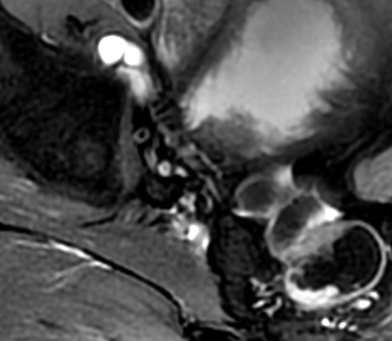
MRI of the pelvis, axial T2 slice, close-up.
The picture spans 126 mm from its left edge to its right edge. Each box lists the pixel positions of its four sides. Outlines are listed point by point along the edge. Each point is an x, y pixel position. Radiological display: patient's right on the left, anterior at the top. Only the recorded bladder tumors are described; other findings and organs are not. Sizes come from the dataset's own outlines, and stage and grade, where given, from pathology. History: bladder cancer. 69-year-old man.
There is a tumor to the patient's right of the midline, 2.3 x 1.7 cm on this image.
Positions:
- Tumor: outline (227, 110) (234, 110) (238, 116) (247, 112) (256, 118) (249, 127) (262, 131) (258, 155) (247, 155) (232, 149) (232, 155) (225, 160) (225, 155) (210, 142) (203, 151) (201, 145) (193, 138) (201, 134) (201, 125) (208, 118) (227, 121) (232, 116)
Pathology: non-muscle-invasive bladder cancer, pT1, high grade.